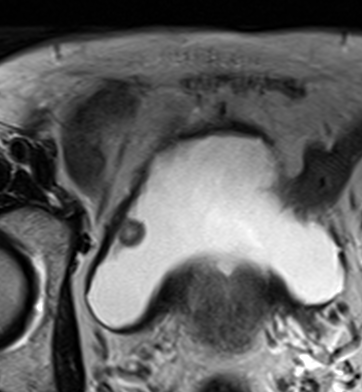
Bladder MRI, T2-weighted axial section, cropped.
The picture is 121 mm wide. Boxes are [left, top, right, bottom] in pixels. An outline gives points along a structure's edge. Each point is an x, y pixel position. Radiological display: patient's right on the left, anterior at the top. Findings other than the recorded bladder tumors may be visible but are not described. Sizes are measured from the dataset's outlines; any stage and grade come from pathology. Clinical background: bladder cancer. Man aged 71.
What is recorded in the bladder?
A mass on the patient's right measures 11 x 10 mm in this plane.
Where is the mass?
Box [118, 220, 146, 246].
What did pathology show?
Pathology: non-muscle-invasive bladder cancer, pTa, low grade.